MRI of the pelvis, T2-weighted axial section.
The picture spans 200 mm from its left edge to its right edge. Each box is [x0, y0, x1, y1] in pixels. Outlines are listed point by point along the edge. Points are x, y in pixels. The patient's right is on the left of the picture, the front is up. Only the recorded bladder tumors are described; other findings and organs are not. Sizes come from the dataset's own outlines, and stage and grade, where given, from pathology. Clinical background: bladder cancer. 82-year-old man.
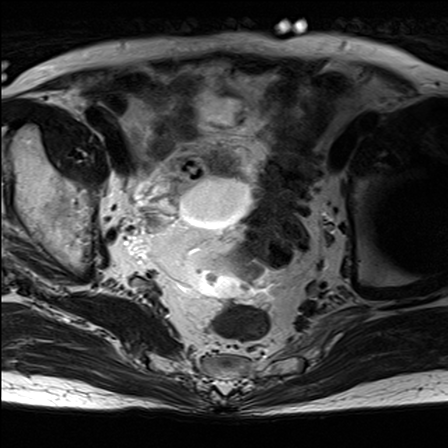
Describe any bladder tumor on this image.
Two tumor areas are recorded; sizes are in this plane. Area 1: 24 x 13 mm, larger on other slices. Area 2: 10 x 8 mm.
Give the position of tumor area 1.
Outline 209,150 220,150 231,154 235,158 235,167 244,174 247,182 230,177 217,177 212,174 209,165 202,156 205,151.
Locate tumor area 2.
Box [231, 106, 245, 124].